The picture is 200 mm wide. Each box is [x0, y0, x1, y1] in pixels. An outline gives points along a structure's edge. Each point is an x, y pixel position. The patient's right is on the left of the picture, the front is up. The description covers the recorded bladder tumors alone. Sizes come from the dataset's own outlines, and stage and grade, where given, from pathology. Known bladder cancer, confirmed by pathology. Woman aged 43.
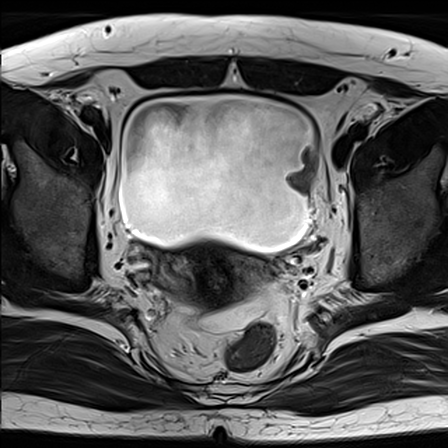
MRI of the pelvis, axial T2-weighted image, full field of view.
There is a tumor to the patient's left of the midline, 23 x 12 mm on this image.
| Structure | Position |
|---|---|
| tumor | box [284, 146, 310, 196] |
Pathology result: pT2, invading muscle; high grade.